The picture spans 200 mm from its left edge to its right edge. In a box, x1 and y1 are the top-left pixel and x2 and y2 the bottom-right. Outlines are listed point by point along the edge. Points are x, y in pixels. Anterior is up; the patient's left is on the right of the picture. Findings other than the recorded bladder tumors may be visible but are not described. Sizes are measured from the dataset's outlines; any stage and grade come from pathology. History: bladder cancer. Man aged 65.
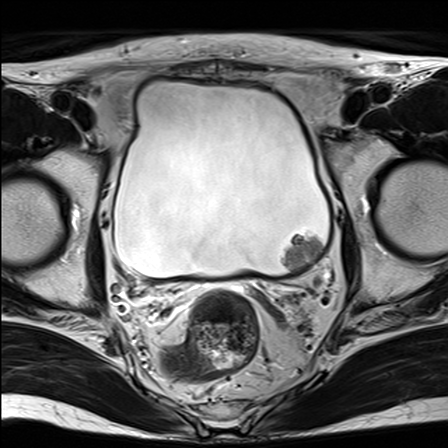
Pelvic MRI, axial T2-weighted image, full field of view.
There is a mass to the patient's left of the midline, 22 x 15 mm on this image.
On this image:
- Mass: outline 305,233 317,235 324,247 312,261 290,272 282,265 286,247 294,234
Recorded pathology: non-muscle-invasive, T1.